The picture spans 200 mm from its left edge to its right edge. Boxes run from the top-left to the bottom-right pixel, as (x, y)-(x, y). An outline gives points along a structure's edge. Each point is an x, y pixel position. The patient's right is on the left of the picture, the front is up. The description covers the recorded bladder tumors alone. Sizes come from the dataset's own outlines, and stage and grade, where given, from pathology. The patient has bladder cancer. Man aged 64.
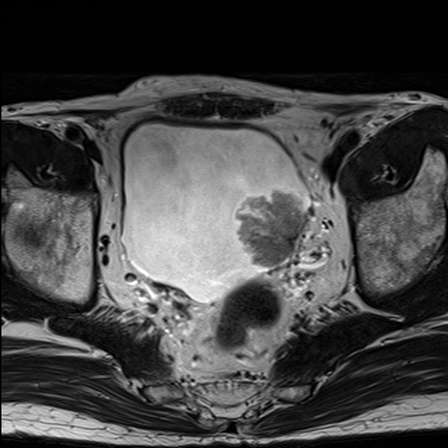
Bladder MRI, axial T2-weighted image.
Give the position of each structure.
Mass: box (234, 186)-(306, 268).
There is a mass to the patient's left of the midline, 3.8 x 3.1 cm on this image.
Pathology: non-muscle-invasive bladder cancer, pTa, low grade.